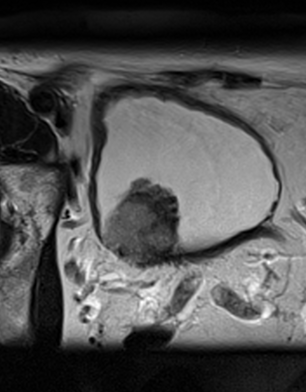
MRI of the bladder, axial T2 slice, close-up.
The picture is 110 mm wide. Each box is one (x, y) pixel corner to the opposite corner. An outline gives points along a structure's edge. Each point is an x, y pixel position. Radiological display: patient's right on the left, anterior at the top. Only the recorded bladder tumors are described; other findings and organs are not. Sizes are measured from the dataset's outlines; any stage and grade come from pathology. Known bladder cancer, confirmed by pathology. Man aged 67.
There is a bladder tumor to the patient's right of the midline, 3.3 x 2.9 cm on this image.
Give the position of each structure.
The bladder tumor is seen at outline 141,174 176,193 173,244 153,263 133,263 105,246 108,209.
Recorded pathology: non-muscle-invasive, Ta.